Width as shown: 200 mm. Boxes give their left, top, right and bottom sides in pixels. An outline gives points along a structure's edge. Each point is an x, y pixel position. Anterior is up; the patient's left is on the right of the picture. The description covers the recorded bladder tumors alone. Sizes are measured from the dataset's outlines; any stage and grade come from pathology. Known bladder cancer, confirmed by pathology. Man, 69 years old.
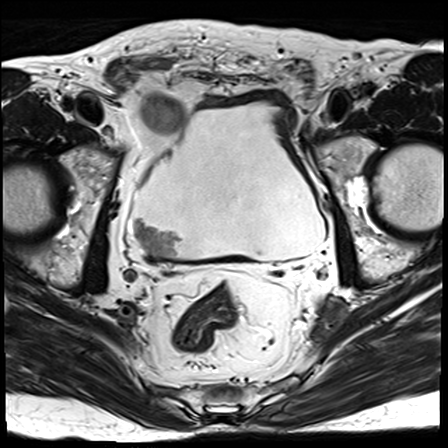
Pelvic MRI, oblique axial T2-weighted image, whole slice.
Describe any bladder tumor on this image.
A bladder tumor to the patient's right of the midline measures 2.6 x 1.7 cm in this plane.
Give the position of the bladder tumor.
Outline (133, 219) (142, 219) (146, 224) (154, 226) (160, 231) (174, 230) (178, 237) (182, 238) (179, 241) (175, 240) (174, 241) (174, 249) (177, 255) (171, 258) (157, 254) (146, 254) (140, 247) (139, 241) (135, 238) (135, 233) (132, 227).
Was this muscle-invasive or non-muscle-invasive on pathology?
Pathology recorded a low-grade, non-muscle-invasive tumor (pTa).